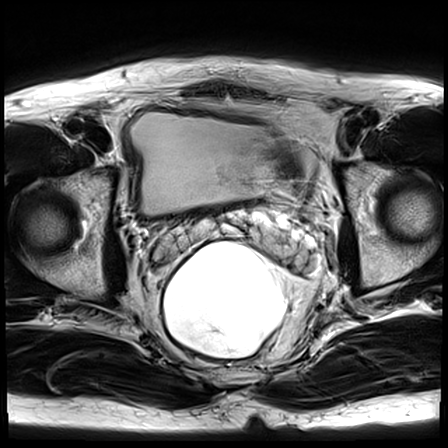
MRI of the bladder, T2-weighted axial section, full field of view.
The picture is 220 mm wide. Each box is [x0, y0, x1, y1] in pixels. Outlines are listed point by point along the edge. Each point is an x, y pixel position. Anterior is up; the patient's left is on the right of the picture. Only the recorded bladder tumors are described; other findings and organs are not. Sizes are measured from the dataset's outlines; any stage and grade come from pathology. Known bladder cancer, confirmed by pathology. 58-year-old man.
Tumor: box [216, 168, 230, 185].
A tumor is seen; it measures 10 x 8 mm on this slice. It is larger on other slices.